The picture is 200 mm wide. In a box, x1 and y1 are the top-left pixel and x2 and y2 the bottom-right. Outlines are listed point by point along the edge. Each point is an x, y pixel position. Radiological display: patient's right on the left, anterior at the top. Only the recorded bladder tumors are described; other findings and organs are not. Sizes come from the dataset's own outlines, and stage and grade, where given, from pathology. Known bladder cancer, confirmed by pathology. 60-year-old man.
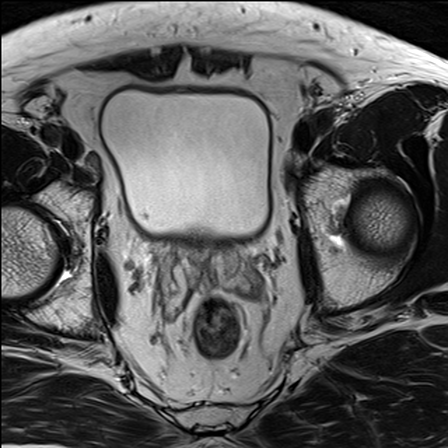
Pelvic MRI, axial T2 slice, whole slice.
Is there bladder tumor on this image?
There is a bladder tumor to the patient's right of the midline, 5 x 4 mm on this image. This slice lies below its largest section.
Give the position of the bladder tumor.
Box x1=140 y1=213 x2=149 y2=220.